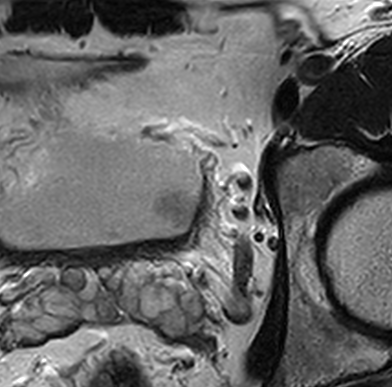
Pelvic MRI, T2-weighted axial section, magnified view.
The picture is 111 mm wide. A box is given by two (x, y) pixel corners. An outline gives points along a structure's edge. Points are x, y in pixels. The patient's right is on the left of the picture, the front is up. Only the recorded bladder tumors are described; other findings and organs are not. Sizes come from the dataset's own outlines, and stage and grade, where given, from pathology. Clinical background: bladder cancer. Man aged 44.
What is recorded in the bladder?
A bladder mass is seen to the patient's left of the midline; it measures 15 x 11 mm on this slice.
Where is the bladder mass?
Outline (171, 191) (193, 191) (200, 195) (200, 206) (186, 226) (171, 226) (151, 206) (153, 198).
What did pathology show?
Pathology result: pTa, non-invasive papillary carcinoma; low grade.